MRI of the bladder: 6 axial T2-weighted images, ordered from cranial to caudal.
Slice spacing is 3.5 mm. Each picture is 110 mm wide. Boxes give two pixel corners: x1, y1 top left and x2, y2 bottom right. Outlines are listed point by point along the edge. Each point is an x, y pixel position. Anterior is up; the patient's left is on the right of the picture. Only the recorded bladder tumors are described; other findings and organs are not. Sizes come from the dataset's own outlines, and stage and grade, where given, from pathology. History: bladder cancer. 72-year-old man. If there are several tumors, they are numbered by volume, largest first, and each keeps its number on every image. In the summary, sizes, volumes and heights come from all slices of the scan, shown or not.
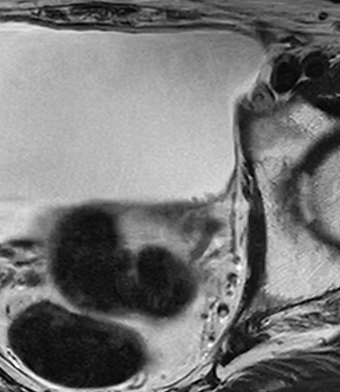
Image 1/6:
The slice passes just above the recorded tumor.
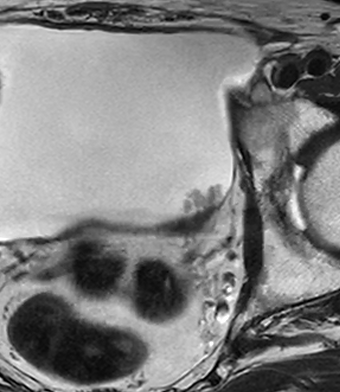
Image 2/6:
A bladder mass is seen to the patient's left of the midline; it measures 16 x 9 mm on this slice. Its largest section is on another slice. Position: bladder mass box x1=180 y1=183 x2=223 y2=215.
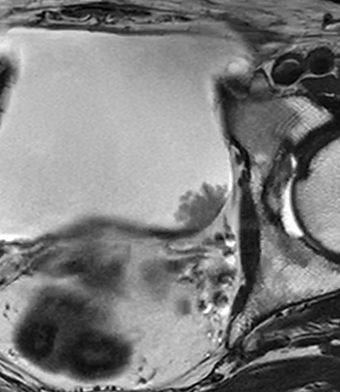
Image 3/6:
There is a bladder mass on the patient's left, 22 x 14 mm on this image. Position: bladder mass box x1=173 y1=181 x2=229 y2=234.
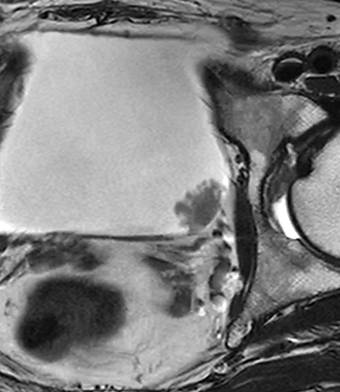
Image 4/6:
There is a bladder mass to the patient's left of the midline, 21 x 12 mm on this image. Position: bladder mass box x1=174 y1=178 x2=225 y2=231.
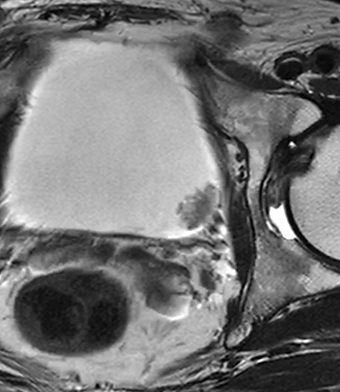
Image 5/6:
There is a bladder mass to the patient's left of the midline, 18 x 12 mm on this image. Position: bladder mass box x1=175 y1=181 x2=218 y2=229.
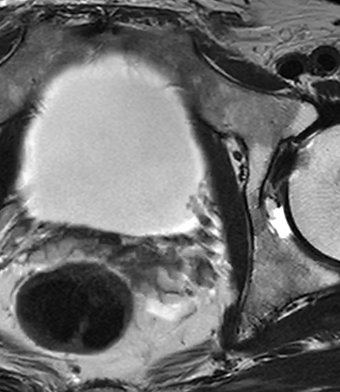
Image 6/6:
This image lies below the recorded tumor.
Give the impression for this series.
There is one recorded bladder tumor. The tumor: 22 x 14 x 14 mm on the patient's left, about 2 mL; largest cross-section at or near image 3. Pathology: non-muscle-invasive bladder cancer, pTa, low grade.